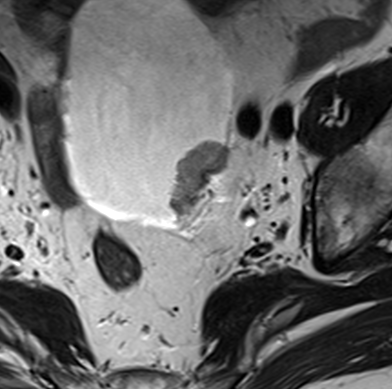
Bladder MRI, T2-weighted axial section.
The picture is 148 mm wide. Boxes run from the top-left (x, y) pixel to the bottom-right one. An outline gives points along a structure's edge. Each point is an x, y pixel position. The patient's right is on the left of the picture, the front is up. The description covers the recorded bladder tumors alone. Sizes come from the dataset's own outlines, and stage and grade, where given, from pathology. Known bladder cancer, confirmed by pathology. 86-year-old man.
A tumor is seen on the patient's left; it measures 37 x 18 mm on this slice. This slice lies above its largest section.
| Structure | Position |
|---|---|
| tumor | box (167, 140) to (228, 226) |